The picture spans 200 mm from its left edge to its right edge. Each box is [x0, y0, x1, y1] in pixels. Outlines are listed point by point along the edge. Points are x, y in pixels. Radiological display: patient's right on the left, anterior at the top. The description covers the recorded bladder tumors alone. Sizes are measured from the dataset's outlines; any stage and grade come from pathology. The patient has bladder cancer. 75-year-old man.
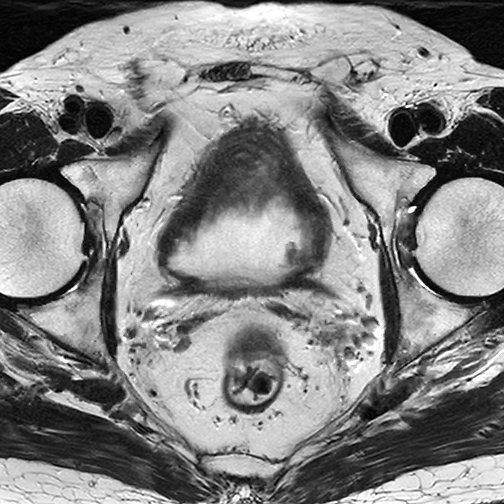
Pelvic MRI, axial T2-weighted image, whole slice.
There is a bladder mass to the patient's left of the midline, 23 x 12 mm on this image. Its largest section is on another slice.
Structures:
- Bladder mass: outline 306,219 314,233 312,257 308,262 299,264 293,272 288,272 284,250 292,241 301,239 301,221